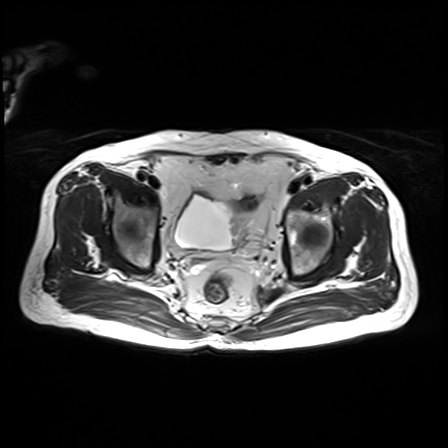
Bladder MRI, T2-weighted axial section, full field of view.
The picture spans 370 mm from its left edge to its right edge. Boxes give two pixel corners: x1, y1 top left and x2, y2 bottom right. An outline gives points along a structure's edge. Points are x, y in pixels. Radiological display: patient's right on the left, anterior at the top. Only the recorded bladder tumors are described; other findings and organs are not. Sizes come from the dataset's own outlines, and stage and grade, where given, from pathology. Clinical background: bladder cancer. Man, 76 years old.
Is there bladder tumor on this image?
A mass measures 2.6 x 1.3 cm in this plane. This slice lies above its largest section.
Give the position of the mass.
Box x1=228 y1=216 x2=244 y2=245.